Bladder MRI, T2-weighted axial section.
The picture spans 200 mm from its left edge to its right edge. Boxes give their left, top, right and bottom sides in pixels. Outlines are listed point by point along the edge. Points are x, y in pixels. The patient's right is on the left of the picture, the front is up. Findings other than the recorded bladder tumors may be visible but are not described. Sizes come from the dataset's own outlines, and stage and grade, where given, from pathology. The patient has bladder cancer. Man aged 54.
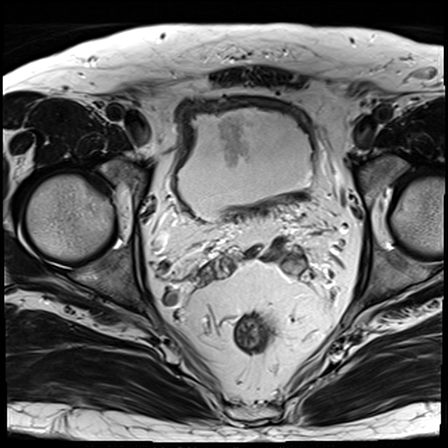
There is a mass, 2.5 x 1.8 cm on this image.
The mass occupies outline (240, 115) (242, 115) (247, 122) (252, 122) (242, 125) (242, 130) (238, 137) (240, 143) (247, 142) (251, 161) (244, 161) (244, 158) (240, 156) (235, 167) (228, 167) (224, 160) (224, 147) (227, 142) (224, 139) (220, 140) (223, 135) (220, 130) (220, 122) (226, 118).
Recorded pathology: non-muscle-invasive, Ta.